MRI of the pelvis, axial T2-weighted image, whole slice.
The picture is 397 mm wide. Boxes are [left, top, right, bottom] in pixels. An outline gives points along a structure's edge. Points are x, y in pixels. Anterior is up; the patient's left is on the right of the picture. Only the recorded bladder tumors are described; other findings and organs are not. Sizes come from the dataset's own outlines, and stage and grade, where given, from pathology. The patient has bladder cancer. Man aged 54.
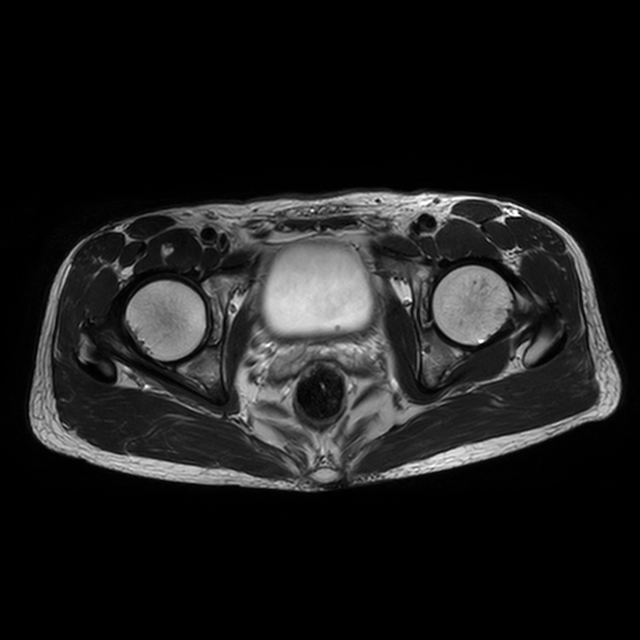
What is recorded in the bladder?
A bladder mass measures 7 x 6 mm in this plane. Its largest section is on another slice.
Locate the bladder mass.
Box [332, 326, 340, 333].